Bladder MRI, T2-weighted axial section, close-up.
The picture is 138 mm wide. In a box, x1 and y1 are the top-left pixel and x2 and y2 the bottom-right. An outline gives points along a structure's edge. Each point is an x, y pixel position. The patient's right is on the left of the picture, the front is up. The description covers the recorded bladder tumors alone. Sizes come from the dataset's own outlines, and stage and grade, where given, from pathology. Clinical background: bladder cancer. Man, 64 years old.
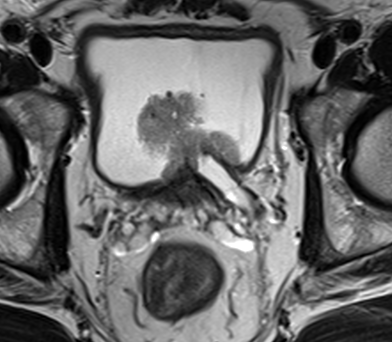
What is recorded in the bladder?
A tumor measures 44 x 42 mm in this plane.
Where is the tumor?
Outline 165,91 202,93 197,126 234,139 238,160 249,162 231,176 210,155 201,163 201,172 217,185 210,195 181,199 133,186 156,181 163,171 163,156 140,149 137,121 147,96.
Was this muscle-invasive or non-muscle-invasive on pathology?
Pathology: non-muscle-invasive bladder cancer, pTa, high grade.